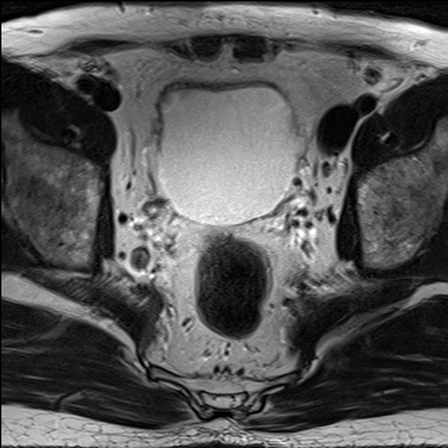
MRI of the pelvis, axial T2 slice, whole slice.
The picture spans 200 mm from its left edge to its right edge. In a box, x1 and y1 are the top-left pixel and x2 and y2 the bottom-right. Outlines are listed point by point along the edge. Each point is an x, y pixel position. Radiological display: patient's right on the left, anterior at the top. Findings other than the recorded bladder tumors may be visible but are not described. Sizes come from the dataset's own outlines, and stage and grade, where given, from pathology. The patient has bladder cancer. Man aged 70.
Findings: A bladder tumor is seen to the patient's right of the midline; it measures 15 x 7 mm on this slice. Its largest section is on another slice.
On this image:
- Bladder tumor: outline 172,88 177,88 178,90 181,90 182,88 192,88 192,90 185,98 182,98 181,95 181,91 179,90 174,90 171,93 172,94 172,97 167,104 163,101 163,100 168,95 170,90